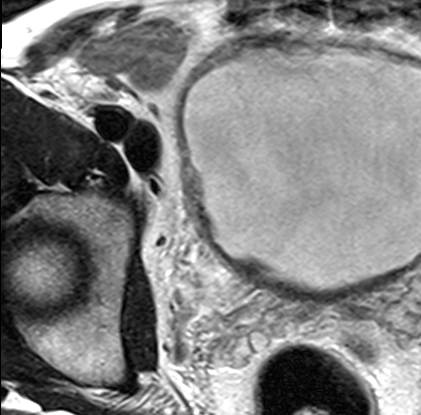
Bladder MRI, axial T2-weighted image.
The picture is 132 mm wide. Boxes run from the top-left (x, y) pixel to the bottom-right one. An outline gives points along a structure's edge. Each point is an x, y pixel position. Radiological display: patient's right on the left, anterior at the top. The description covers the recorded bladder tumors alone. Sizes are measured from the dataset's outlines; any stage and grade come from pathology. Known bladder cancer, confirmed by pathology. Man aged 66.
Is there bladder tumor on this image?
A bladder tumor is seen to the patient's right of the midline; it measures 29 x 8 mm on this slice. This slice lies below its largest section.
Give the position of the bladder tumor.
Outline 183,158 191,162 195,173 200,216 205,220 213,236 213,242 209,245 204,244 195,234 178,198 180,165.